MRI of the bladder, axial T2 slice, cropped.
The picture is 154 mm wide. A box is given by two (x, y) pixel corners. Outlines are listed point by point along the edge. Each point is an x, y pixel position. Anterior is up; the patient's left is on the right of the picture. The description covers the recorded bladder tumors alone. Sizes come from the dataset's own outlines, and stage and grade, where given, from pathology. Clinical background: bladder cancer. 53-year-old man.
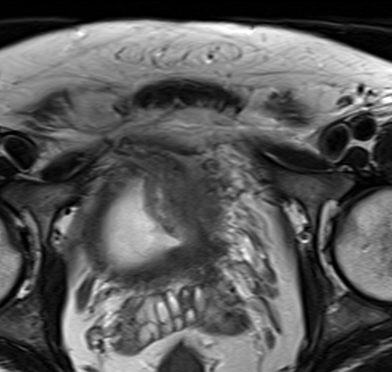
A tumor measures 30 x 15 mm in this plane. Its largest section is on another slice.
Tumor: outline (143, 178) (157, 181) (175, 203) (180, 213) (178, 219) (186, 226) (189, 232) (181, 243) (167, 233) (151, 233) (149, 218) (141, 210).